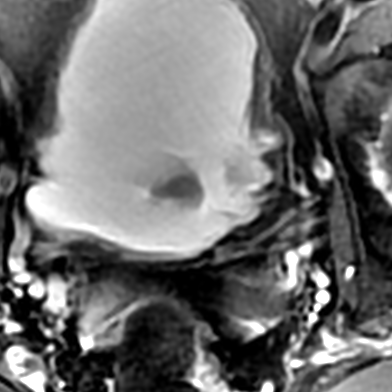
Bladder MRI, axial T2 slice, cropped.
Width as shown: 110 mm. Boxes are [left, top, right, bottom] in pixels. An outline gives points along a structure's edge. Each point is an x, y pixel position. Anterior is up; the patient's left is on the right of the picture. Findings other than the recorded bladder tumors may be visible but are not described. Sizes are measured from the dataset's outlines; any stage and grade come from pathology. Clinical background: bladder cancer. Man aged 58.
A tumor is seen; it measures 18 x 14 mm on this slice.
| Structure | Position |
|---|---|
| tumor | outline 181,164 189,164 196,171 201,189 209,199 196,209 186,211 181,211 181,204 174,196 159,199 154,204 146,201 156,184 184,174 |
On pathology this was muscle-invasive (T2, invading muscle) and high grade.